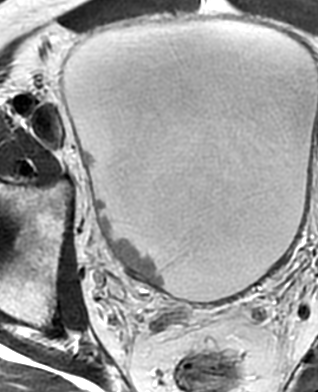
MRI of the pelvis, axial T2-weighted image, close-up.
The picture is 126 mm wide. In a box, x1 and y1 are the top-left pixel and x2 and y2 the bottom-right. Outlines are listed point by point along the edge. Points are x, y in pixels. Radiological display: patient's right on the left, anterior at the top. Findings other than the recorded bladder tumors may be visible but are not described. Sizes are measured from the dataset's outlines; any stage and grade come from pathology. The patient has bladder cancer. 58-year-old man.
There are three recorded tumor areas on this image, sized in this plane. Area 1: 3.6 x 1.2 cm on the patient's right. Area 2: 7 x 4 mm to the patient's right of the midline. Area 3: 6 x 5 mm to the patient's right of the midline.
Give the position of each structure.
Tumor area 1 lies at outline 104,216 106,216 111,223 112,236 115,239 130,241 142,255 147,249 152,255 157,267 155,272 161,274 162,284 157,285 144,281 119,261 106,234 100,227.
Tumor area 2 is seen at box x1=84 y1=151 x2=93 y2=167.
Tumor area 3: box x1=97 y1=198 x2=108 y2=209.
Pathology recorded a high-grade, non-muscle-invasive tumor (pTa).